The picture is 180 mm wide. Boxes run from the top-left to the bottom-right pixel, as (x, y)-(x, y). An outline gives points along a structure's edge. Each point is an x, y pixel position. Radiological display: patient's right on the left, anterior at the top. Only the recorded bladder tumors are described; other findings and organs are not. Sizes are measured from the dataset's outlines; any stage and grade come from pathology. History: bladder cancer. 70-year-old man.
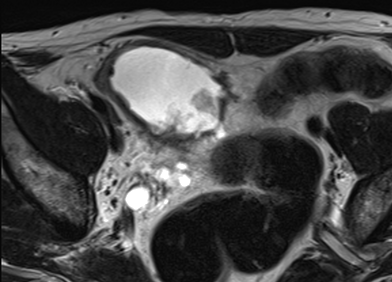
Pelvic MRI, axial T2 slice, magnified view.
Two tumor areas are recorded; sizes are in this plane. Area 1: 35 x 22 mm, largest section on another slice. Area 2: 16 x 11 mm. The recorded areas partly overlap.
[{"name": "tumor area 1", "at": "outline (197, 87) (208, 87) (216, 94) (216, 125) (207, 128) (197, 137) (192, 132) (190, 136) (162, 137) (155, 135) (147, 122) (163, 118) (171, 102) (177, 102) (185, 112) (198, 112) (194, 106) (186, 103)"}, {"name": "tumor area 2", "at": "outline (203, 88) (215, 94) (219, 106) (219, 117) (215, 117) (211, 113) (190, 105) (190, 99)"}]
Each is recorded as non-muscle-invasive (pTa), high grade.